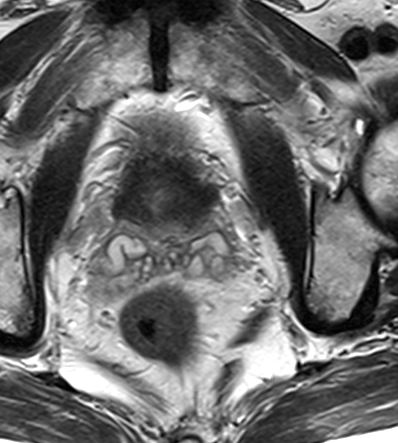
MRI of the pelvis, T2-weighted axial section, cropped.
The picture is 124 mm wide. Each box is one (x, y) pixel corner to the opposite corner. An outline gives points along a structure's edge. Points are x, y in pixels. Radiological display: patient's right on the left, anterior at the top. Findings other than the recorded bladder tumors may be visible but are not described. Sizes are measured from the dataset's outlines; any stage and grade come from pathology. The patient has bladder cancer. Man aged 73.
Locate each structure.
Tumor: outline 202,181 208,181 213,193 204,216 183,235 162,236 151,222 147,193 169,184.
A tumor is seen; it measures 2.3 x 1.9 cm on this slice. It is larger on other slices.